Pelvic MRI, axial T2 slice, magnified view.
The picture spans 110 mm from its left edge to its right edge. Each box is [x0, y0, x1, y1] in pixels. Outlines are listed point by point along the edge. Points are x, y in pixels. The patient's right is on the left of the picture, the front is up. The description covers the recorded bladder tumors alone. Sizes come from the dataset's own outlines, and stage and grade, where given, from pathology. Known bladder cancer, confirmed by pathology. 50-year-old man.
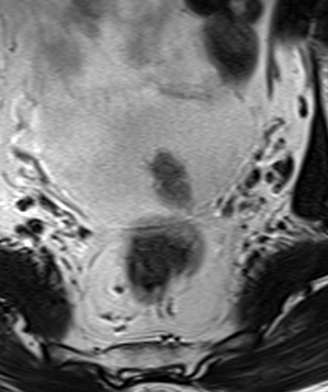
A tumor is seen; it measures 2.4 x 1.4 cm on this slice.
[{"name": "tumor", "at": "outline 165,150 182,161 185,168 193,198 191,213 182,213 174,206 163,206 150,185 154,183 154,174 148,168 140,168 155,159 157,152"}]
Pathology result: pTa, non-invasive papillary carcinoma; low grade.